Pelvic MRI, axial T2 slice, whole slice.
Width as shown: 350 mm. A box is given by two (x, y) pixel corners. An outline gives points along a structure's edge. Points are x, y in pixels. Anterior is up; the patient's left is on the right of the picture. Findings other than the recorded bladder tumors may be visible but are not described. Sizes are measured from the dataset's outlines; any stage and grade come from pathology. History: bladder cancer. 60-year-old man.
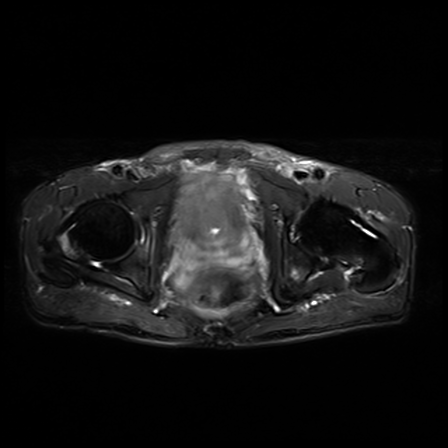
Findings: A tumor is seen; it measures 60 x 59 mm on this slice.
On this image:
- Tumor: box (175, 171)-(244, 240)
Recorded pathology: muscle-invasive, T4.